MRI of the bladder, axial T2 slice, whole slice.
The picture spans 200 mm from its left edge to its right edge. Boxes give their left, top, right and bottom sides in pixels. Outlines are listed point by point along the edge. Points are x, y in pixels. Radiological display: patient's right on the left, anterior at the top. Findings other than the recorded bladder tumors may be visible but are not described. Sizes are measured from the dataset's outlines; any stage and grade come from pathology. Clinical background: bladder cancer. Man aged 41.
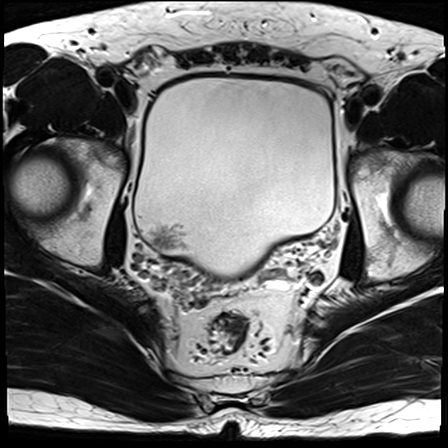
A tumor is seen to the patient's right of the midline; it measures 23 x 15 mm on this slice.
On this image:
- Tumor: outline (158, 220) (161, 223) (181, 223) (182, 228) (185, 230) (182, 237) (189, 244) (193, 245) (193, 248) (158, 251) (150, 242) (149, 244) (144, 238) (149, 230) (153, 228)
Pathology: non-muscle-invasive bladder cancer, pTa, low grade.